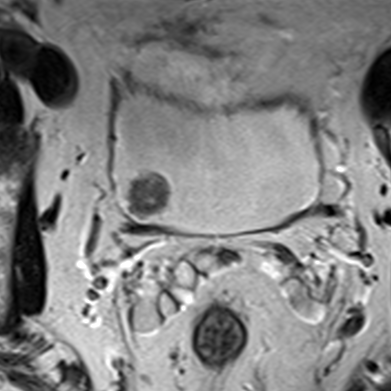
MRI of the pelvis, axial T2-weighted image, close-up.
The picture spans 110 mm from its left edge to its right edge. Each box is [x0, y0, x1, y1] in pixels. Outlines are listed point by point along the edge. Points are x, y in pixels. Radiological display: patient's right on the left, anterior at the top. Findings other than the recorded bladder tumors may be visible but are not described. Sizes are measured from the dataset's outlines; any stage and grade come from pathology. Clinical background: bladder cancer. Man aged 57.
Findings: A mass is seen on the patient's right; it measures 15 x 12 mm on this slice.
Structures:
- Mass: outline 143,170 154,170 165,179 168,197 159,210 139,219 132,214 125,197 132,177
On pathology this was non-muscle-invasive (Ta, non-invasive papillary carcinoma) and low grade.